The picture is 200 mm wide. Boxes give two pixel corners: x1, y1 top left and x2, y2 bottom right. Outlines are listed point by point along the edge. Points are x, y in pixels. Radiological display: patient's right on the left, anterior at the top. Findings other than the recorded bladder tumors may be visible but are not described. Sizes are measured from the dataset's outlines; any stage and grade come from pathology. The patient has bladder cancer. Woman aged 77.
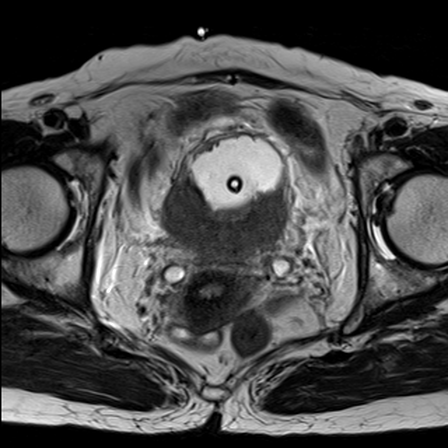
MRI of the bladder, T2-weighted axial section, whole slice.
Findings: A bladder tumor is seen; it measures 60 x 53 mm on this slice.
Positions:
- Bladder tumor: outline 181,158 188,161 199,189 214,207 231,206 270,188 273,181 282,182 290,196 283,241 248,263 199,268 191,262 160,227 172,171
Recorded pathology: muscle-invasive, T4.